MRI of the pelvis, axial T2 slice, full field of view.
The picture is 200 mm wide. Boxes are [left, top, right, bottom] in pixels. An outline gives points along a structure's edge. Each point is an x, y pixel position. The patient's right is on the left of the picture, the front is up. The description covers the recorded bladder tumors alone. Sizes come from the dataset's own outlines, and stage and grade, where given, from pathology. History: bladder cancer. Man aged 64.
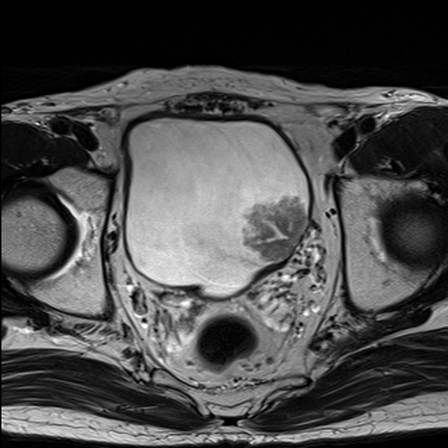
A mass is seen on the patient's left; it measures 34 x 30 mm on this slice.
Structures:
- Mass: box [238, 192, 306, 261]
Pathology: non-muscle-invasive bladder cancer, pTa, low grade.